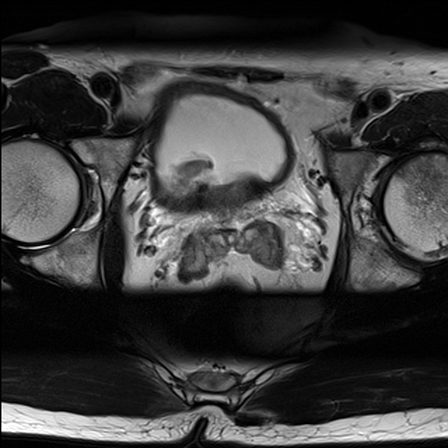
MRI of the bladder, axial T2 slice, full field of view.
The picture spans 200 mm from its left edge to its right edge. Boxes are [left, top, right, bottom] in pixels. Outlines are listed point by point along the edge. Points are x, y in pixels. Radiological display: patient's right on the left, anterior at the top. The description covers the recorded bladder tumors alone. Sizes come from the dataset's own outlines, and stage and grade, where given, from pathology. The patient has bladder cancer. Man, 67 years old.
Findings: There is a mass on the patient's right, 27 x 16 mm on this image. Its largest section is on another slice.
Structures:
- Mass: box [155, 157, 212, 196]